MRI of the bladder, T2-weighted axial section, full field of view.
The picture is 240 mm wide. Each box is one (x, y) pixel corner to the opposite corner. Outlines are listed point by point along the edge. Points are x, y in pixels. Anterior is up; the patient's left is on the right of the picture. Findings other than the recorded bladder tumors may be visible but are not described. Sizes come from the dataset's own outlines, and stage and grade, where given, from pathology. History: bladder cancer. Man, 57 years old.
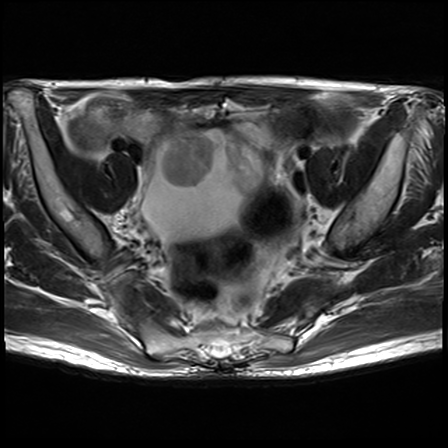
There are two recorded tumor areas on this image, sized in this plane. Area 1: 35 x 31 mm to the patient's right of the midline. Area 2: 41 x 23 mm, larger on other slices.
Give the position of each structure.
Tumor area 1 occupies outline 179,129 198,130 207,136 216,147 212,154 210,171 200,182 191,186 177,186 163,181 163,160 171,136.
Tumor area 2 is seen at outline 221,129 245,140 263,160 263,179 254,196 242,198 230,184 233,174 226,164.
Each is recorded as muscle-invasive (pT2), low grade.